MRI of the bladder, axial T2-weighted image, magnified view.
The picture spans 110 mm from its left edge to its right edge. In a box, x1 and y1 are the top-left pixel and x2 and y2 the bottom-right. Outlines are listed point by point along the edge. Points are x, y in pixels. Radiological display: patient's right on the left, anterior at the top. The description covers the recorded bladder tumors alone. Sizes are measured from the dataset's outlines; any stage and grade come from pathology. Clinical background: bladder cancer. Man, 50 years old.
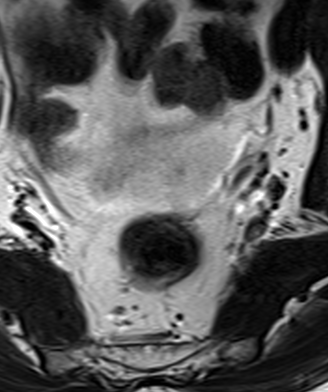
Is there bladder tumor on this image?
A tumor is seen; it measures 3 x 2 mm on this slice. This slice lies above its largest section.
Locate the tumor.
Box x1=174 y1=168 x2=182 y2=174.